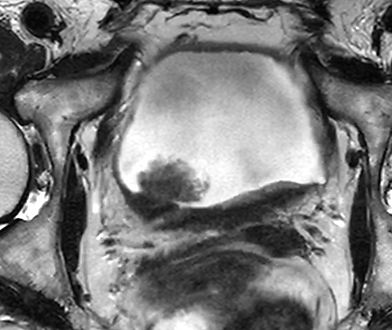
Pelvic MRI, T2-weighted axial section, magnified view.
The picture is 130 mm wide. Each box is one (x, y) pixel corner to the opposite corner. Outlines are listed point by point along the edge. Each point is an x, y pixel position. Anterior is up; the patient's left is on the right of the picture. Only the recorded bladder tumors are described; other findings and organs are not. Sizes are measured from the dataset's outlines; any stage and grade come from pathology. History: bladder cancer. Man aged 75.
Findings: A bladder tumor measures 2.4 x 1.5 cm in this plane. Its largest section is on another slice.
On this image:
- Bladder tumor: box (137, 154) to (205, 202)